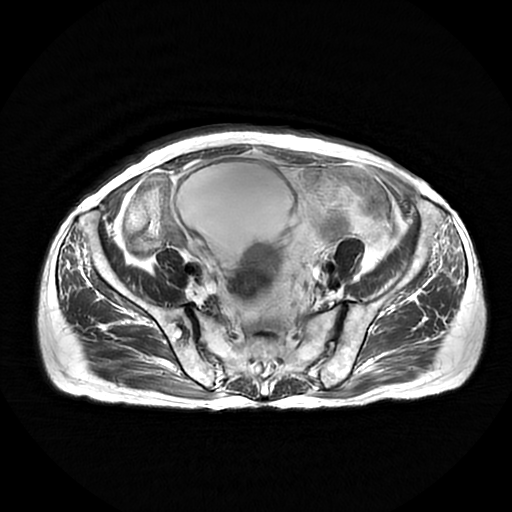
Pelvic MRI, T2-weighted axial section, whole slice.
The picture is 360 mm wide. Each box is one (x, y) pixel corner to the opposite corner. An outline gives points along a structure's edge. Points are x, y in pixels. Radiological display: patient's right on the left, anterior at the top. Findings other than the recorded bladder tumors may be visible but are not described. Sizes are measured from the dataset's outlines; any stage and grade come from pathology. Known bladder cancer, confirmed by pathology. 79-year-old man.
Tumor: box (240, 240) to (284, 277).
A tumor measures 3.2 x 2.7 cm in this plane.
Recorded pathology: muscle-invasive, T2.